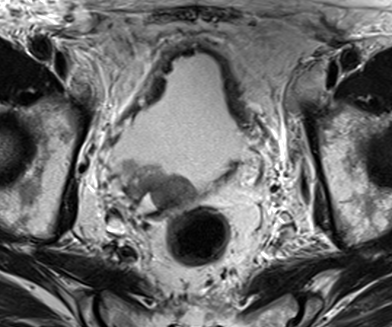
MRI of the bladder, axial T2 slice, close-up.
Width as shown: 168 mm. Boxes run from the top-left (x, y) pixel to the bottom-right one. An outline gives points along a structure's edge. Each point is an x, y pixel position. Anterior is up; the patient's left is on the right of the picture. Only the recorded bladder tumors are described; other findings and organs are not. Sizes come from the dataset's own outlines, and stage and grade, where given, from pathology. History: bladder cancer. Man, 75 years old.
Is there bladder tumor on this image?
A bladder tumor is seen; it measures 37 x 21 mm on this slice. Its largest section is on another slice.
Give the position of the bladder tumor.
Outline 124,156 133,156 137,166 159,163 168,175 182,174 197,188 197,197 187,204 165,210 152,201 149,188 139,201 134,201 124,187 128,184 128,177 117,174.